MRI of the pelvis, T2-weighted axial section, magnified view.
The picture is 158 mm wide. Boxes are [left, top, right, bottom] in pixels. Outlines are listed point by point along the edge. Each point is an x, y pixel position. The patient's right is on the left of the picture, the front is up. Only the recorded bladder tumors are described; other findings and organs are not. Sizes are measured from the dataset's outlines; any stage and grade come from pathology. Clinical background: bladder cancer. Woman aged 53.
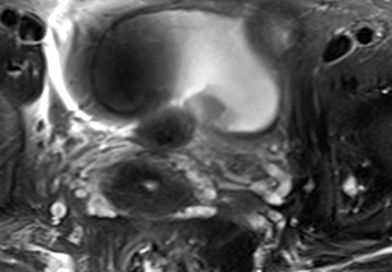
There is a bladder mass to the patient's left of the midline, 2.4 x 1.5 cm on this image. It is larger on other slices.
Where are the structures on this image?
The bladder mass lies at outline 192,93 210,93 234,112 234,127 231,134 221,134 197,125 184,106 186,97.